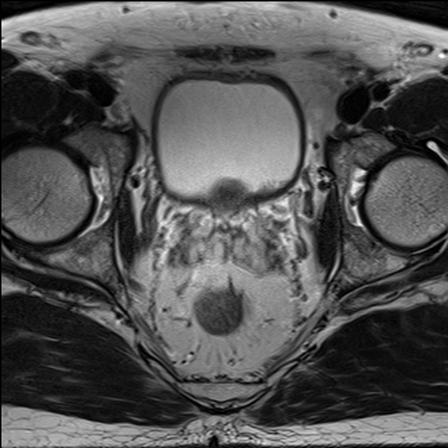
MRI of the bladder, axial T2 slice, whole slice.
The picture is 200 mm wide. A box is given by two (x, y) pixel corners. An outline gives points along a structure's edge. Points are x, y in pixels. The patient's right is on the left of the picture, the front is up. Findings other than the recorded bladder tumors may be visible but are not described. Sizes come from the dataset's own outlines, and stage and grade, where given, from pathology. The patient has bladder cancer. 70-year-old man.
There is a bladder mass on the patient's left, 18 x 8 mm on this image. It is larger on other slices.
Bladder mass: box (255, 178)-(292, 195).